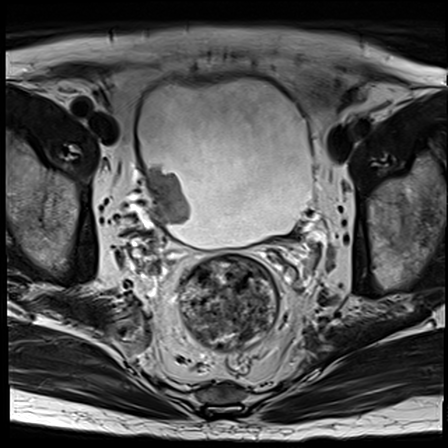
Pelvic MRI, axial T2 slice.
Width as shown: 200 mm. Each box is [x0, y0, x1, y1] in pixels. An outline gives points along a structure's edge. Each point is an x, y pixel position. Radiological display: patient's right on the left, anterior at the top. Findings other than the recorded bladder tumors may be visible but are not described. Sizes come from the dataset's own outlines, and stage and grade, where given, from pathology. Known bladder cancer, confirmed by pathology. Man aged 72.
Findings: A bladder mass to the patient's right of the midline measures 31 x 20 mm in this plane.
Structures:
- Bladder mass: box [147, 162, 191, 226]
Recorded pathology: non-muscle-invasive, T1.